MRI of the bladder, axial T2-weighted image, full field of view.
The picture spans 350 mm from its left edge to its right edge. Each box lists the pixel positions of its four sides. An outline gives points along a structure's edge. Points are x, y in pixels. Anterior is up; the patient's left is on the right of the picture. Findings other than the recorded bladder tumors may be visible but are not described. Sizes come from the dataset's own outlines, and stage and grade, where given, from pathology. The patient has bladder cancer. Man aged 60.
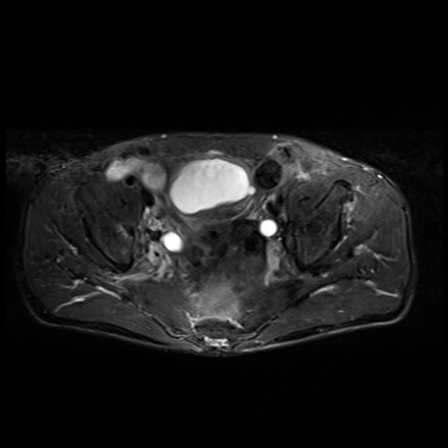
A bladder tumor measures 6.2 x 1.8 cm in this plane. This slice lies above its largest section.
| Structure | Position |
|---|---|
| bladder tumor | outline (242, 196) (249, 196) (251, 199) (241, 213) (237, 217) (230, 220) (214, 220) (213, 221) (203, 221) (198, 224) (188, 224) (181, 220) (175, 214) (174, 210) (184, 213) (200, 212) (207, 207) (226, 205) (231, 200) (240, 200) |